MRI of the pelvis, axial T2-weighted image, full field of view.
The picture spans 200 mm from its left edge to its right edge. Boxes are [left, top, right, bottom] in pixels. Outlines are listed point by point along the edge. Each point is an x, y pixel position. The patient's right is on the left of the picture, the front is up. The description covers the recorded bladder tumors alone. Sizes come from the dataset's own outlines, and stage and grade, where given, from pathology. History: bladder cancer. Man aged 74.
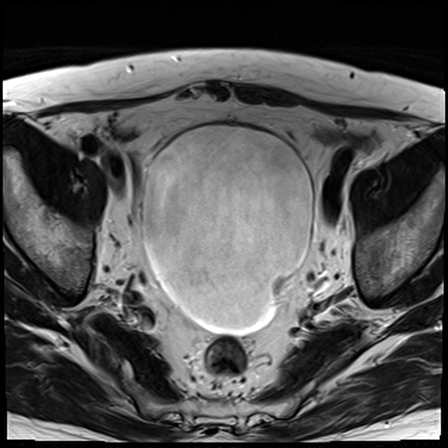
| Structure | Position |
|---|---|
| mass | box [272, 274, 285, 296] |
There is a mass on the patient's left, 11 x 5 mm on this image. Its largest section is on another slice.